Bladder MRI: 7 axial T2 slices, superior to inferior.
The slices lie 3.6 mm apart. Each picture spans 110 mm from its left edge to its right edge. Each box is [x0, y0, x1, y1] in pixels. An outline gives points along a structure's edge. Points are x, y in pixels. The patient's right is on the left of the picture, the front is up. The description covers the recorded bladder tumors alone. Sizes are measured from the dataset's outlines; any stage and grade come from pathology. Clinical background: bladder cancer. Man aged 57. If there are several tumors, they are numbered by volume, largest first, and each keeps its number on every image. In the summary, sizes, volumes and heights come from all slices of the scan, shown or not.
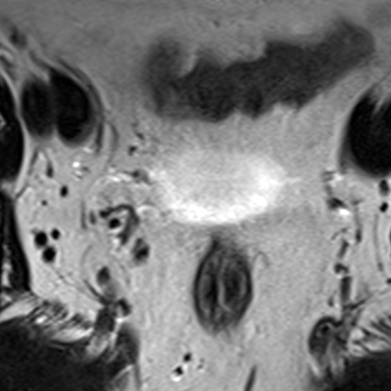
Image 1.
The slice passes just above the recorded tumor.
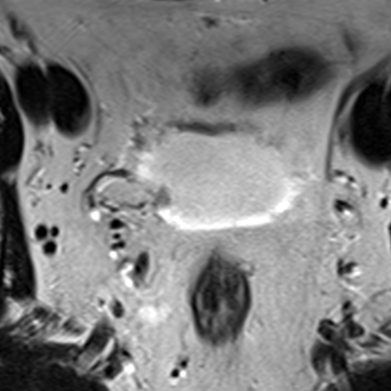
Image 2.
There is a tumor on the patient's right, 7 x 7 mm on this image. It is larger on other slices. Position: tumor box [147, 185, 171, 208].
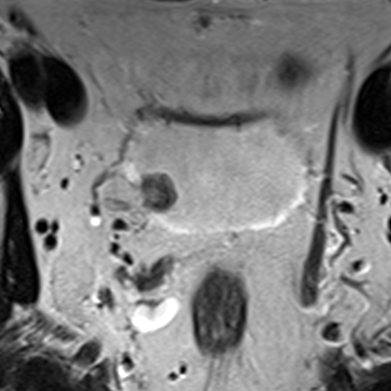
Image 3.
There is a tumor to the patient's right of the midline, 13 x 11 mm on this image. Position: tumor box [138, 174, 177, 211].
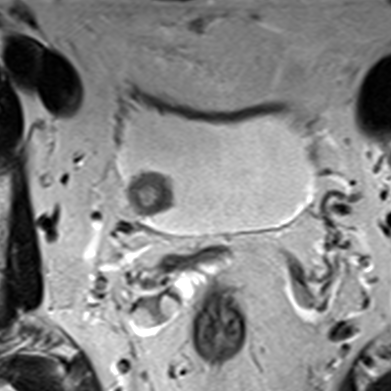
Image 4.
A tumor is seen on the patient's right; it measures 15 x 15 mm on this slice. Position: tumor box [125, 169, 175, 217].
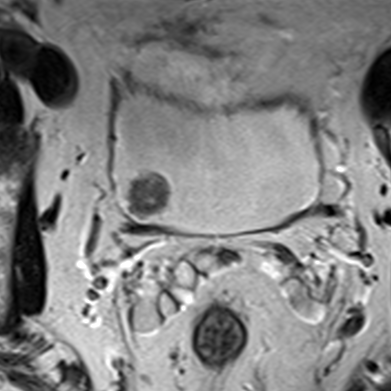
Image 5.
There is a tumor to the patient's right of the midline, 15 x 12 mm on this image. Position: tumor box [125, 169, 168, 220].
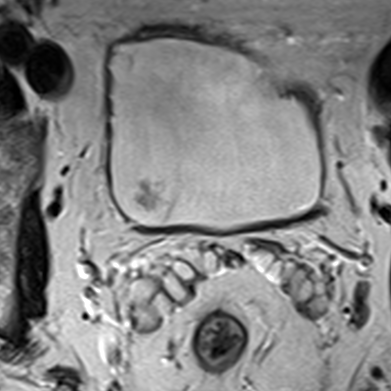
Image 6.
A tumor is seen on the patient's right; it measures 9 x 8 mm on this slice. This slice lies below its largest section. Position: tumor box [134, 178, 159, 208].
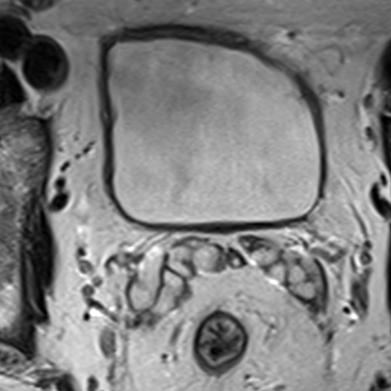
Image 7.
This image lies below the recorded tumor.
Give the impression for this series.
A single bladder tumor is recorded. The tumor: 15 x 15 x 18 mm to the patient's right of the midline; largest cross-section at or near image 4. Recorded pathology: non-muscle-invasive, Ta.